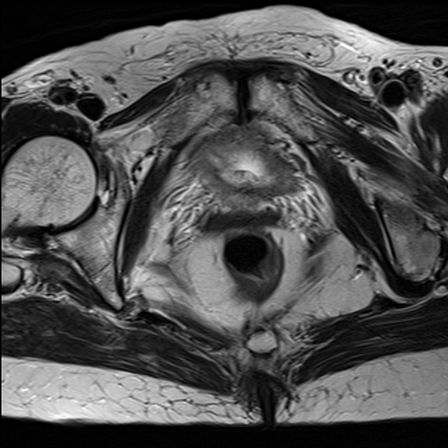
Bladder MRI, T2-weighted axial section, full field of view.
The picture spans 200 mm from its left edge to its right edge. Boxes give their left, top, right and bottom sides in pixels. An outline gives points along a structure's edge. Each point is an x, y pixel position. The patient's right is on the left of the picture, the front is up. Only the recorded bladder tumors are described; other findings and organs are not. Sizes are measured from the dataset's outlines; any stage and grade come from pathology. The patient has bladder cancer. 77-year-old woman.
A tumor is seen; it measures 2.4 x 1.0 cm on this slice. This slice lies below its largest section.
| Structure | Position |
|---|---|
| tumor | box left=210, top=155, right=257, bottom=187 |